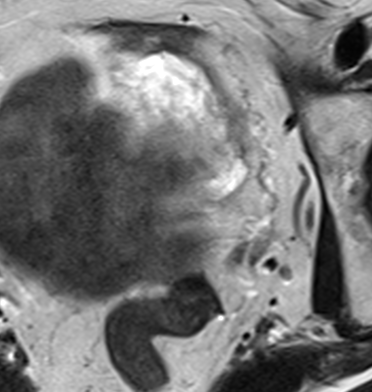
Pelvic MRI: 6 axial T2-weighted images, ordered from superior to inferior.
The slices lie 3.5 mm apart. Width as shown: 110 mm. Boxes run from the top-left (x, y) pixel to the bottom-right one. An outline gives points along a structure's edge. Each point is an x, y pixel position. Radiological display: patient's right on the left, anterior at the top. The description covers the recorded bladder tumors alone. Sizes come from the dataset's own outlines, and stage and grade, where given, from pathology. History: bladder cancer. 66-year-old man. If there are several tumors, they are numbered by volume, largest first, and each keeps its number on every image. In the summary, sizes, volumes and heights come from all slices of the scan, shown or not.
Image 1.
This image lies above the recorded tumor.
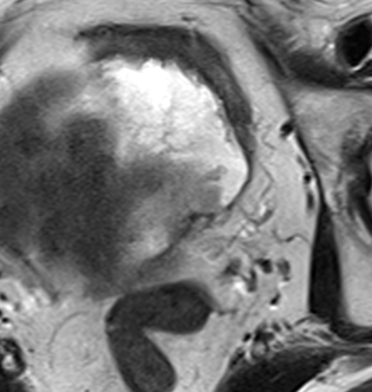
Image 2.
A bladder tumor measures 29 x 21 mm in this plane. Position: bladder tumor box (140, 161) to (221, 241).
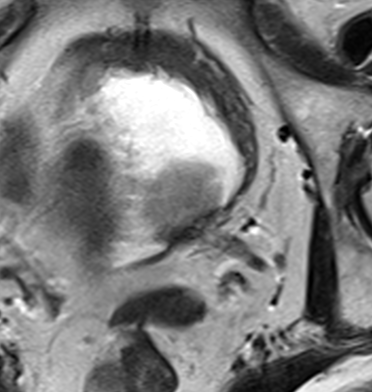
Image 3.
A bladder tumor is seen; it measures 28 x 23 mm on this slice. Position: bladder tumor box (142, 159) to (224, 238).
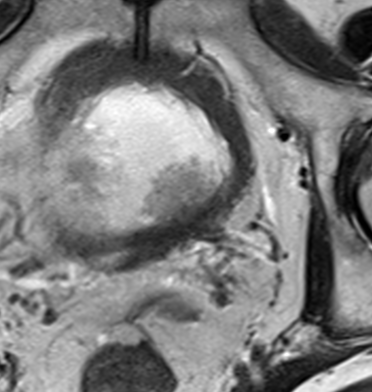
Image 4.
There is a bladder tumor, 28 x 17 mm on this image. Position: bladder tumor box (138, 157) to (219, 226).
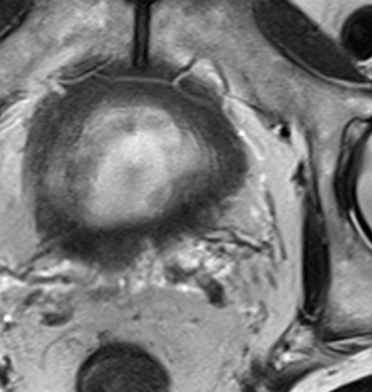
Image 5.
A bladder tumor is seen; it measures 9 x 6 mm on this slice. It is larger on other slices. Position: bladder tumor box (146, 184) to (173, 209).
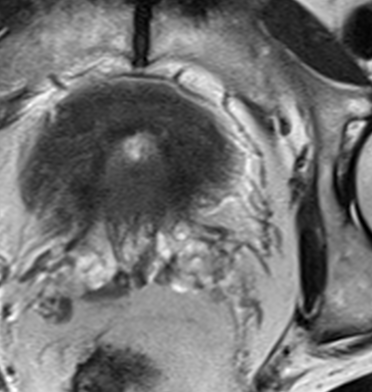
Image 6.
The slice passes just below the recorded tumor.
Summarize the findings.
There is one recorded bladder tumor. The tumor: 28 x 23 x 14 mm, about 4 mL; largest cross-section at or near image 3. Pathology recorded a low-grade, non-muscle-invasive tumor (pTa).